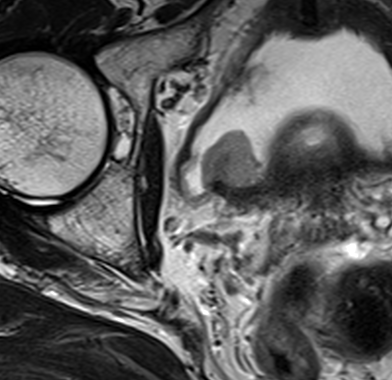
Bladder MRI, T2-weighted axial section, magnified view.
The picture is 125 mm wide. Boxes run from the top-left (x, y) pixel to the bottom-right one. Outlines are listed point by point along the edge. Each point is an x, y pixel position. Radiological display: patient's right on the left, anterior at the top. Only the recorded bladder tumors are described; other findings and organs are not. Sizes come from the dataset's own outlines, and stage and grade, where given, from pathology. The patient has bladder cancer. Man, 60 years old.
Findings: A bladder tumor is seen to the patient's right of the midline; it measures 22 x 20 mm on this slice.
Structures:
- Bladder tumor: box (201, 128) to (260, 190)
Recorded pathology: non-muscle-invasive, T1.